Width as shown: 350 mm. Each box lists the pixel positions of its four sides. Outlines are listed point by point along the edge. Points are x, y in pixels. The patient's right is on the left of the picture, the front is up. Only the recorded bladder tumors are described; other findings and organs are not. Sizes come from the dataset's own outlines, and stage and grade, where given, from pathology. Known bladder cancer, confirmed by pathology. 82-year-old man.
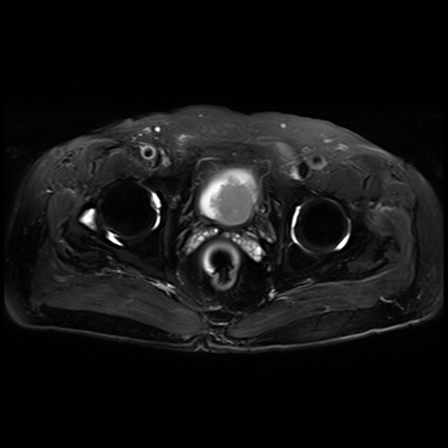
Bladder MRI, axial T2 slice.
Findings: A bladder mass is seen; it measures 44 x 41 mm on this slice.
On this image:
- Bladder mass: outline (227, 174) (248, 179) (258, 188) (256, 202) (247, 221) (226, 224) (216, 220) (209, 212) (210, 198)
Recorded pathology: muscle-invasive, T2.